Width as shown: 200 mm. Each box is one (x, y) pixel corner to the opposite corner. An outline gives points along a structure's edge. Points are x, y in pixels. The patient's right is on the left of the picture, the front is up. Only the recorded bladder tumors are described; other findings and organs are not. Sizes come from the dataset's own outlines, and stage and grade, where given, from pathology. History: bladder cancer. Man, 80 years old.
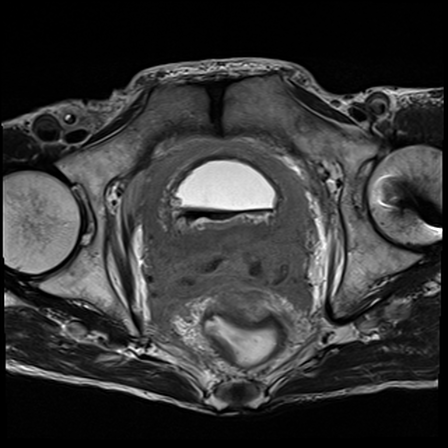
Bladder MRI, axial T2-weighted image, full field of view.
There is a bladder tumor, 110 x 96 mm on this image.
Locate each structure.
Bladder tumor: box (126, 129) to (317, 367).
Pathology: muscle-invasive bladder cancer, pT4, high grade.